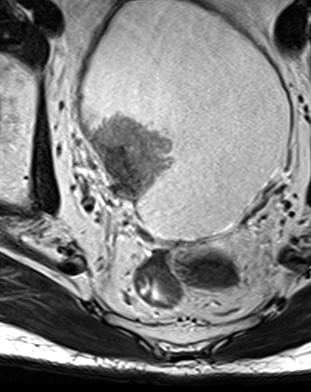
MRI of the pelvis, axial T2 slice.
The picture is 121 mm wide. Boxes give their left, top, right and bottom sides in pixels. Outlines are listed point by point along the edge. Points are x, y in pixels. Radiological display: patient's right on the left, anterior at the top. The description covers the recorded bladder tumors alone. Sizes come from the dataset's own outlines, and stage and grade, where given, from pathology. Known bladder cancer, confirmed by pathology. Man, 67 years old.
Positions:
- Mass: box left=83, top=109, right=177, bottom=202
There is a mass on the patient's right, 40 x 31 mm on this image.
On pathology this was muscle-invasive (T2, invading muscle) and high grade.